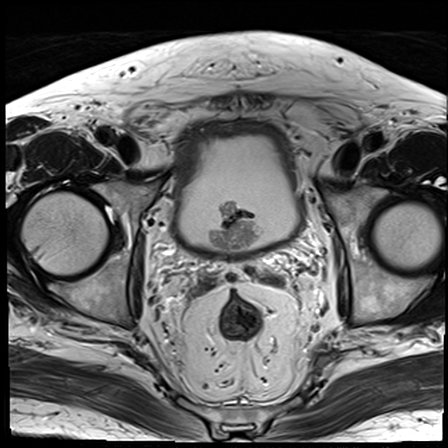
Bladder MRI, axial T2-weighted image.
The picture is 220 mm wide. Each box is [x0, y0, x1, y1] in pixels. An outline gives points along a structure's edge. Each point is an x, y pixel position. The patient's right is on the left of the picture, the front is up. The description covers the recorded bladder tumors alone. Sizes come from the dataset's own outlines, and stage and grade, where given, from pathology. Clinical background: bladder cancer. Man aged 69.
A tumor measures 2.8 x 2.6 cm in this plane.
The tumor is seen at outline 224,202 234,202 240,210 252,213 254,216 248,221 262,228 261,234 242,251 221,249 213,245 207,237 209,228 223,224 219,206.
Recorded pathology: non-muscle-invasive, Ta.